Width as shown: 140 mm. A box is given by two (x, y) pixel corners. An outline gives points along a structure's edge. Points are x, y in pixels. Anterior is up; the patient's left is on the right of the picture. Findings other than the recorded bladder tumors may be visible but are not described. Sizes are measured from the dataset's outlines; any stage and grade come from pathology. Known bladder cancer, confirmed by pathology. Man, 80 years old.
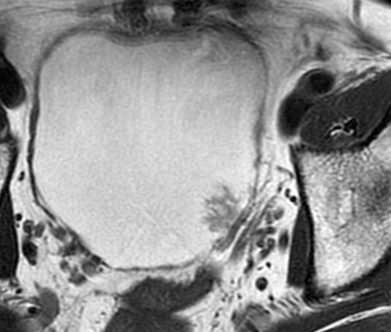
Pelvic MRI, T2-weighted axial section, close-up.
There is a bladder tumor to the patient's left of the midline, 1.8 x 1.4 cm on this image. This slice lies above its largest section.
The bladder tumor lies at box (201, 184)-(243, 232).